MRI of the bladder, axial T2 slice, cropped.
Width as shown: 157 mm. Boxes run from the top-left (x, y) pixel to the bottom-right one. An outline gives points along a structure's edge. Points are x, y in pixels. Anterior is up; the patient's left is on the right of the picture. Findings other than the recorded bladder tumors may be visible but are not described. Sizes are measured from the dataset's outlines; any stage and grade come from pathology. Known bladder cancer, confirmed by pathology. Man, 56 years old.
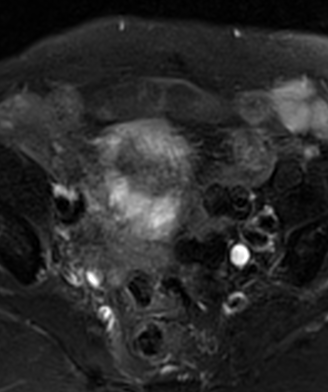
Findings: A mass measures 38 x 30 mm in this plane. Its largest section is on another slice.
On this image:
- Mass: outline 134,134 152,144 162,154 189,159 191,162 189,171 171,186 144,189 142,194 124,184 117,176 119,147